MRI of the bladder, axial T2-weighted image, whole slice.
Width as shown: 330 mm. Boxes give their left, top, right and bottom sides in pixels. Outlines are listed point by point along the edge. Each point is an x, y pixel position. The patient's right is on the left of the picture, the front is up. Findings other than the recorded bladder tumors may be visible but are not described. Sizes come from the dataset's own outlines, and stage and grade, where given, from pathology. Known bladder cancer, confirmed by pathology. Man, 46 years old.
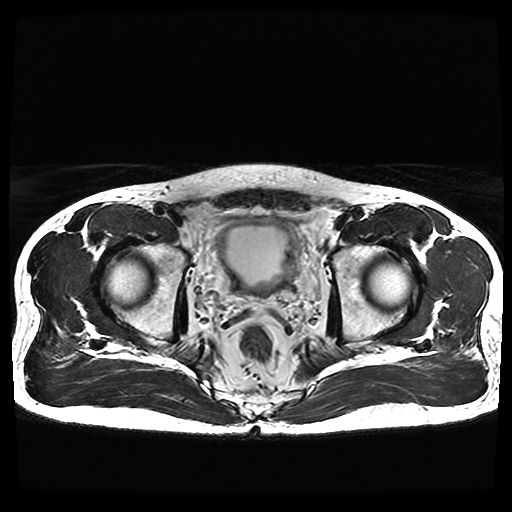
The tumor occupies outline (291, 245) (295, 253) (296, 266) (290, 276) (267, 293) (254, 290) (256, 284) (261, 279) (269, 280) (273, 274) (281, 273) (280, 268) (284, 262) (286, 250).
There is a tumor, 38 x 14 mm on this image.
Pathology: muscle-invasive bladder cancer, pT4, high grade.